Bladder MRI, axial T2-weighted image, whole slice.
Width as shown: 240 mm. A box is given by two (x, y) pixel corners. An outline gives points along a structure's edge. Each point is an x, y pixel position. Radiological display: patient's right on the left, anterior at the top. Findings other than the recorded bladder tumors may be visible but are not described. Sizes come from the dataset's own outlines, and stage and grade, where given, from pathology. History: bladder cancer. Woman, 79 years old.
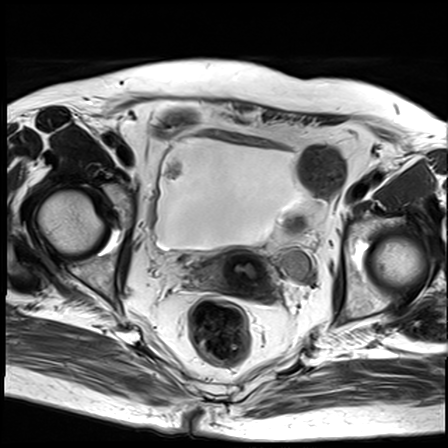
A bladder mass is seen on the patient's right; it measures 1.3 x 1.0 cm on this slice. This slice lies above its largest section.
The bladder mass is seen at box (161, 161)-(182, 180).